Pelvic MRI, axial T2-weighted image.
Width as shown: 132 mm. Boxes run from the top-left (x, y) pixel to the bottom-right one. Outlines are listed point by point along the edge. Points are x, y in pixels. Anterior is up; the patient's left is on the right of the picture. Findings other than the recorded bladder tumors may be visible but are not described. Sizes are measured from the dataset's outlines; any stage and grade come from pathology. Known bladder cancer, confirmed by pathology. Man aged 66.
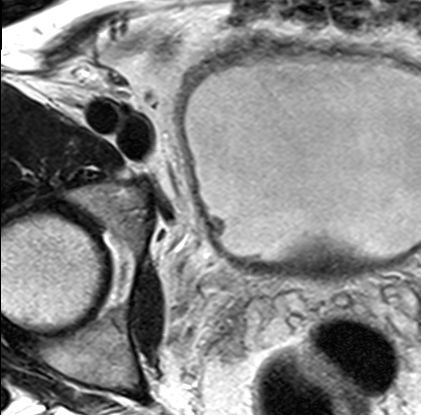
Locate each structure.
The bladder mass occupies box (209, 217) to (223, 242).
There is a bladder mass to the patient's right of the midline, 8 x 5 mm on this image. Its largest section is on another slice.